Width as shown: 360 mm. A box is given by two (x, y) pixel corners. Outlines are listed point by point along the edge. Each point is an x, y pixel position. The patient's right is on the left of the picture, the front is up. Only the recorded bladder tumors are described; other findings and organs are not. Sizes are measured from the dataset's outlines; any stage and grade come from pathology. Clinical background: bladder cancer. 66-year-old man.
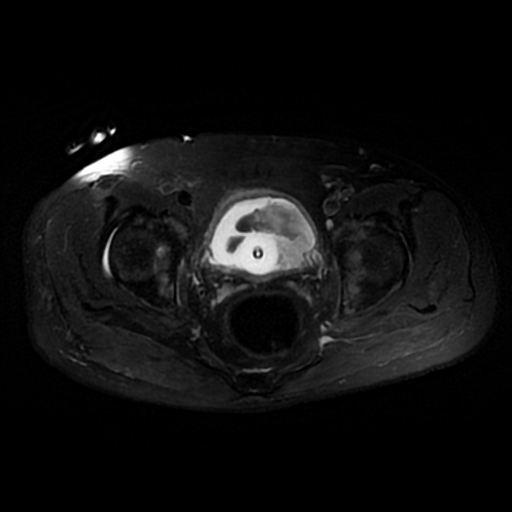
Bladder MRI, T2-weighted axial section, full field of view.
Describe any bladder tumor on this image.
A bladder mass is seen on the patient's left; it measures 35 x 27 mm on this slice.
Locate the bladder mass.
Outline (299, 232) (306, 235) (311, 240) (312, 245) (303, 257) (303, 264) (287, 269) (272, 269) (276, 237) (284, 238).
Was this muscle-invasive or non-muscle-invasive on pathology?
On pathology this was non-muscle-invasive (T1, invading subepithelial connective tissue) and low grade.